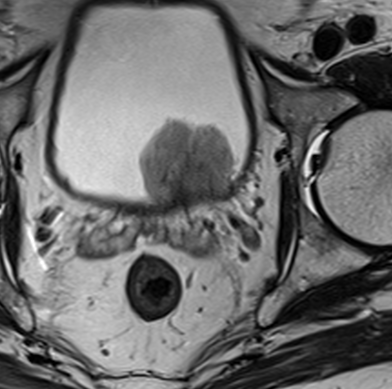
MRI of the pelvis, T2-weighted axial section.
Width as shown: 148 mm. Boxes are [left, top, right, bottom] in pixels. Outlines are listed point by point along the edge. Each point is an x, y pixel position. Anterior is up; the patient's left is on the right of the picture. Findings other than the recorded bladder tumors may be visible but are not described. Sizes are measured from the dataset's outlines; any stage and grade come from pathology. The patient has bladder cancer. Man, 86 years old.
The bladder tumor occupies box [136, 116, 237, 206].
There is a bladder tumor, 38 x 37 mm on this image.
Recorded pathology: non-muscle-invasive, T1.